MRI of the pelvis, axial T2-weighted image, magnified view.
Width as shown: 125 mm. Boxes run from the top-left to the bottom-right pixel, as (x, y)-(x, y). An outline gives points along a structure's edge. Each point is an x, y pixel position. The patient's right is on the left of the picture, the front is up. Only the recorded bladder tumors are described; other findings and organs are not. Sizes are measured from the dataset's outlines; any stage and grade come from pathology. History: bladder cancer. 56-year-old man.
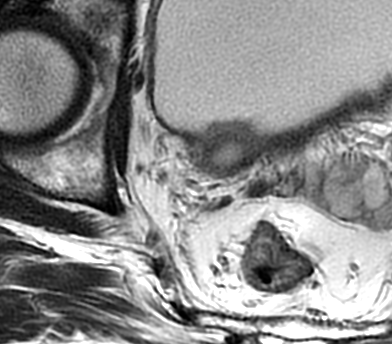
Findings: There is a mass on the patient's right, 1.5 x 0.7 cm on this image. It is larger on other slices.
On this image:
- Mass: box (207, 122)-(252, 137)